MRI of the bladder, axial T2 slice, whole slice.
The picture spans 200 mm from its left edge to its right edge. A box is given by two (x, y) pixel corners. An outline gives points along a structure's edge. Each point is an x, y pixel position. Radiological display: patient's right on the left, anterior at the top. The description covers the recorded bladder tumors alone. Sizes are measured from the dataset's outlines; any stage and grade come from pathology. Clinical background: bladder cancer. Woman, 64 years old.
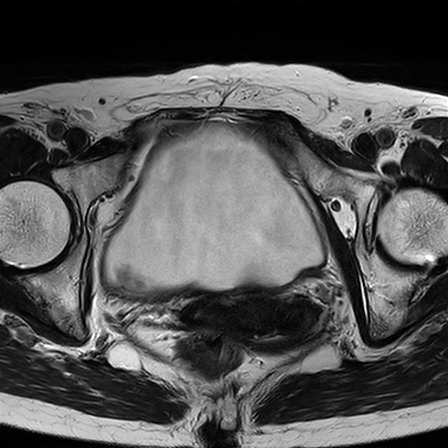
A bladder tumor is seen to the patient's right of the midline; it measures 18 x 15 mm on this slice. It is larger on other slices.
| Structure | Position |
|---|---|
| bladder tumor | outline (121, 263) (128, 263) (133, 265) (149, 278) (149, 284) (146, 291) (130, 289) (111, 284) (114, 277) (114, 270) |